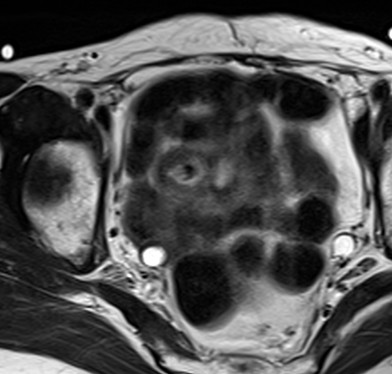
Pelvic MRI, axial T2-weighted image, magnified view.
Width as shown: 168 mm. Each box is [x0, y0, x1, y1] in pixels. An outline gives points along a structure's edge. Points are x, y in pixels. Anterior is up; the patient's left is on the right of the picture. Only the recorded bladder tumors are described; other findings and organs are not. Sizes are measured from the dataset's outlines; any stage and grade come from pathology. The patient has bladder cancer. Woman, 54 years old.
The tumor occupies outline 187,142 232,142 249,151 259,163 250,196 227,211 202,212 160,189 153,178 154,160.
A tumor is seen; it measures 4.7 x 3.3 cm on this slice. This slice lies above its largest section.